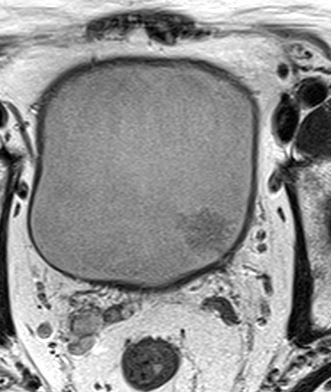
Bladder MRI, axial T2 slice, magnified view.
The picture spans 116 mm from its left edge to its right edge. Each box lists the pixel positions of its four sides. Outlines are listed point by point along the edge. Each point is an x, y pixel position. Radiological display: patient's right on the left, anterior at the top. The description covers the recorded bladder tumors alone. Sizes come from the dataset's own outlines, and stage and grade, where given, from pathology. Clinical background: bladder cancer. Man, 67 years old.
A mass is seen on the patient's left; it measures 23 x 18 mm on this slice. Its largest section is on another slice.
The mass occupies outline (203, 208) (237, 223) (226, 248) (216, 256) (203, 256) (194, 251) (175, 219) (178, 212) (194, 214).